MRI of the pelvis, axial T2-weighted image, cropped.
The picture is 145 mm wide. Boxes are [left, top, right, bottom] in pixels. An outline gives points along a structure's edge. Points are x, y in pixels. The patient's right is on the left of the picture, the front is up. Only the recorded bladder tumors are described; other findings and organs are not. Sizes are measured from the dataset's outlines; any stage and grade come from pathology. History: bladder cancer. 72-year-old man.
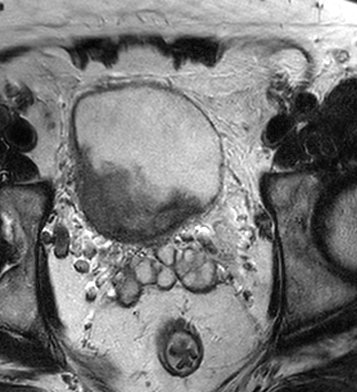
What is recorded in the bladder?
A tumor is seen; it measures 56 x 32 mm on this slice.
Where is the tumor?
Outline 84,145 97,168 103,161 141,168 154,186 186,188 204,207 139,240 107,238 90,225 80,201 77,159.
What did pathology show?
Recorded pathology: muscle-invasive, T4.